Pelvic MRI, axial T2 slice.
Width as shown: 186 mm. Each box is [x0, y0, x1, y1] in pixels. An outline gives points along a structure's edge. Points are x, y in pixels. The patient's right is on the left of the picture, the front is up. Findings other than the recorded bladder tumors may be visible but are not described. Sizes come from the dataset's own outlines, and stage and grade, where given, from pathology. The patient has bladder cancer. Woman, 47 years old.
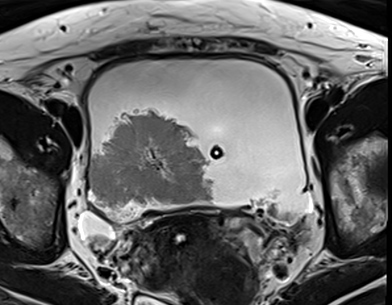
Two tumor areas are recorded; sizes are in this plane. Area 1: 63 x 59 mm mainly on the patient's right. Area 2: 26 x 16 mm on the patient's left.
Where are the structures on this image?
Tumor area 1: box [88, 107, 213, 209].
Tumor area 2 is seen at outline 276,187 280,192 274,196 274,203 278,204 279,209 301,209 300,217 295,224 280,222 267,212 265,204 250,203 251,199 272,195.
Pathology: non-muscle-invasive bladder cancer, pTa, low grade.